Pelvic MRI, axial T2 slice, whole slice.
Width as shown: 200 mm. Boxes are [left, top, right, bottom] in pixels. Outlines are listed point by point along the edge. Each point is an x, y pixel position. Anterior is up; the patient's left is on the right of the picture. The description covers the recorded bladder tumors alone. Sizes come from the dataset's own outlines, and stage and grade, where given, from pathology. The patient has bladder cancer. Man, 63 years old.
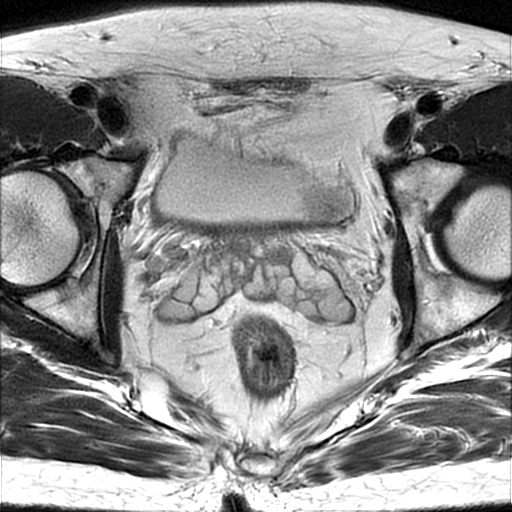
Findings: There is a bladder mass on the patient's left, 23 x 18 mm on this image.
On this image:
- Bladder mass: outline 312,179 331,180 346,185 354,197 354,210 345,218 332,222 305,217 299,196 305,183
Pathology recorded a high-grade, non-muscle-invasive tumor (pTa).